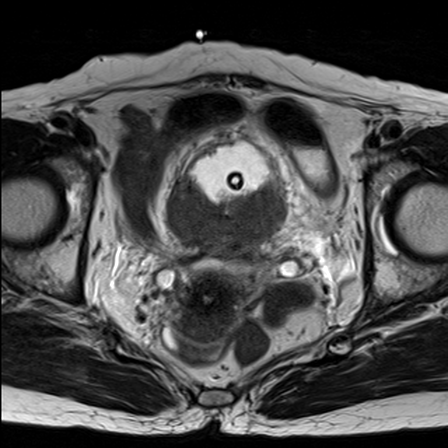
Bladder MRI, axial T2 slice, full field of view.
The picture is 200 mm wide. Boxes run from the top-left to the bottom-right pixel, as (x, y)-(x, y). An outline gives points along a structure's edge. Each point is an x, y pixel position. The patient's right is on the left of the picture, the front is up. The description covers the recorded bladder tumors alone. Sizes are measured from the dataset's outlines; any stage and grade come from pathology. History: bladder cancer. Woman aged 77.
A bladder mass measures 5.9 x 4.5 cm in this plane.
Bladder mass: outline (275, 167) (284, 178) (286, 217) (276, 234) (252, 252) (196, 254) (171, 237) (161, 223) (164, 200) (181, 172) (196, 172) (217, 200) (223, 188) (251, 189).
Pathology recorded a high-grade, muscle-invasive tumor (pT4).